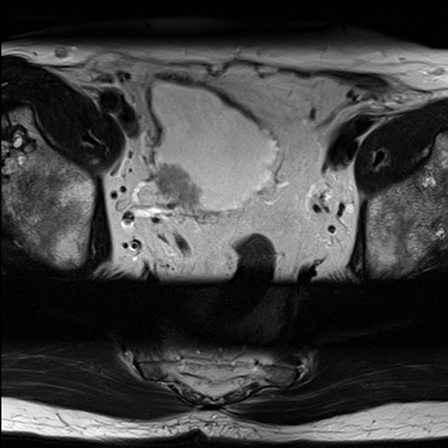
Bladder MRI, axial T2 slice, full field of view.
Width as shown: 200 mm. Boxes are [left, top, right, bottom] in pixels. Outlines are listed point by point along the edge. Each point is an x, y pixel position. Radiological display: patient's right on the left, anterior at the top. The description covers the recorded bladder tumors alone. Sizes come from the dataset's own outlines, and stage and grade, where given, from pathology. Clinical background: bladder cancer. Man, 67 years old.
A bladder mass is seen on the patient's right; it measures 2.6 x 1.4 cm on this slice. This slice lies above its largest section.
The bladder mass occupies box [157, 161, 202, 206].